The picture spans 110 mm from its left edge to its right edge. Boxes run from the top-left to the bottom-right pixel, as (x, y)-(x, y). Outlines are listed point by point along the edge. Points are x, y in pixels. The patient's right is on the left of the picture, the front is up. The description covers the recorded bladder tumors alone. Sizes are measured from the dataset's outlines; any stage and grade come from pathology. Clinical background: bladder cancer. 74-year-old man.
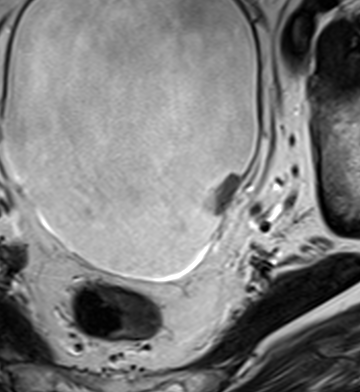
MRI of the bladder, axial T2-weighted image.
The tumor is seen at box (213, 170)-(243, 214).
A tumor to the patient's left of the midline measures 15 x 8 mm in this plane. Its largest section is on another slice.